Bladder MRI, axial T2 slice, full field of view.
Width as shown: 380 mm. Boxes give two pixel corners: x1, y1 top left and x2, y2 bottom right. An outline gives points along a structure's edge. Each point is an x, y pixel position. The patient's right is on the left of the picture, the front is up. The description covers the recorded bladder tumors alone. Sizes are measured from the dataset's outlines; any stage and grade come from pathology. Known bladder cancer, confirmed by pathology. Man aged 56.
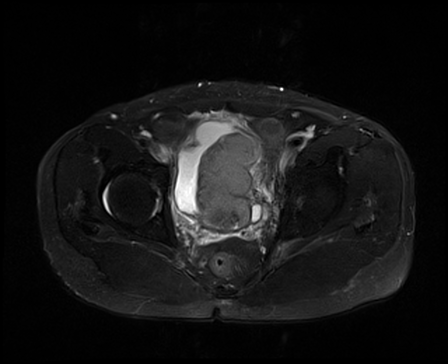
The bladder mass lies at box x1=195 y1=132 x2=259 y2=227.
There is a bladder mass, 8.6 x 6.1 cm on this image.
Pathology: muscle-invasive bladder cancer, pT2, high grade.